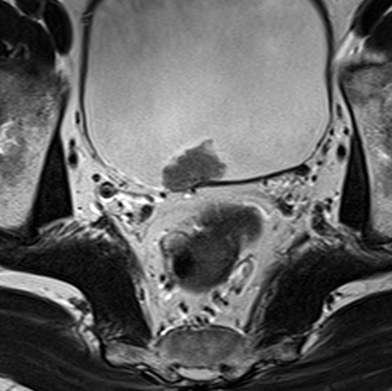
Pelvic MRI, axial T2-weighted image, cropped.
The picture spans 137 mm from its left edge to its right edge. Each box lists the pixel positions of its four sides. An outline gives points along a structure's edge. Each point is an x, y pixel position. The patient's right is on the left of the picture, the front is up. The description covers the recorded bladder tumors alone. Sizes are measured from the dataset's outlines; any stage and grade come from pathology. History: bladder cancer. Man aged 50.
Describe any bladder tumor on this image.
There is a mass, 2.4 x 1.5 cm on this image.
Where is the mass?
Outline (204, 140) (211, 140) (215, 152) (225, 165) (220, 175) (190, 186) (165, 188) (161, 184) (161, 168) (174, 163) (184, 149) (197, 147).
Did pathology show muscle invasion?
Pathology result: pTa, non-invasive papillary carcinoma; high grade.